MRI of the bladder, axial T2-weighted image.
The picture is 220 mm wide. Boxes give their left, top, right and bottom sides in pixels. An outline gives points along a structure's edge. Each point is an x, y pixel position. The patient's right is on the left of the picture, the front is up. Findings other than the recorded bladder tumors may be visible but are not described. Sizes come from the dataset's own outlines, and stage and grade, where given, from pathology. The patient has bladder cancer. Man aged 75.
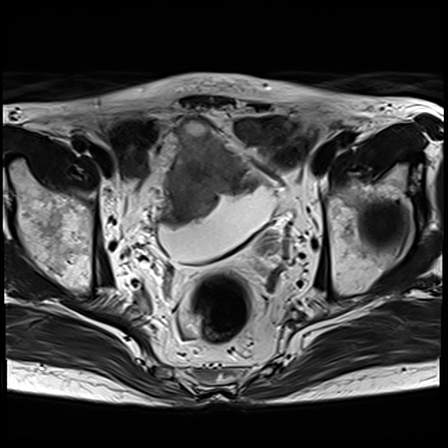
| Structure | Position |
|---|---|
| tumor | box left=158, top=123, right=254, bottom=227 |
A tumor measures 5.2 x 4.7 cm in this plane.
Pathology result: pT3, invading perivesical tissue; high grade.